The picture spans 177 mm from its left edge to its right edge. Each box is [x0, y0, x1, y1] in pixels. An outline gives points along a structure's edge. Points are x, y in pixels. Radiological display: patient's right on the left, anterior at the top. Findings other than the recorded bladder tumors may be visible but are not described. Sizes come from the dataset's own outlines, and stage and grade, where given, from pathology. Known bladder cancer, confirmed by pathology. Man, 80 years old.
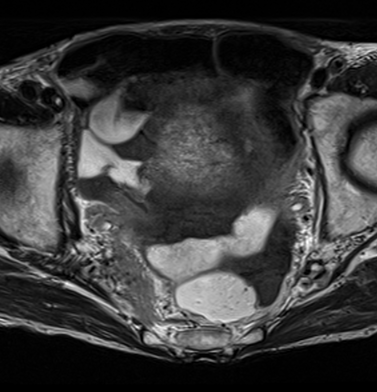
MRI of the pelvis, axial T2 slice, cropped.
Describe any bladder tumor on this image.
A tumor measures 112 x 40 mm in this plane. This slice lies above its largest section.
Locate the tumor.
Outline 306,142 307,167 296,187 282,198 196,207 159,231 139,236 106,239 86,226 92,203 134,190 143,160 191,168 230,156 244,160.